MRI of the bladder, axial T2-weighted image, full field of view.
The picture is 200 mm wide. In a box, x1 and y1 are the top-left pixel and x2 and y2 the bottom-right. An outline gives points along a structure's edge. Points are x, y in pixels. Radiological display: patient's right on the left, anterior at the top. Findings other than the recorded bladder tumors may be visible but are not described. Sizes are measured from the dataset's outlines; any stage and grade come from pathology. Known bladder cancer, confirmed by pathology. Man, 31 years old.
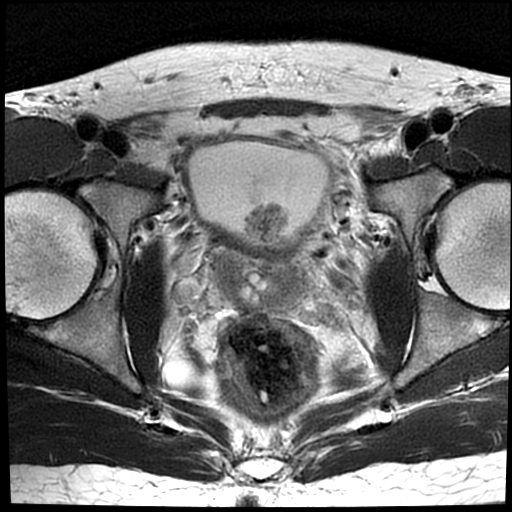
There is a bladder mass, 1.9 x 1.6 cm on this image. It is larger on other slices.
[{"name": "bladder mass", "at": "box x1=241 y1=203 x2=286 y2=242"}]